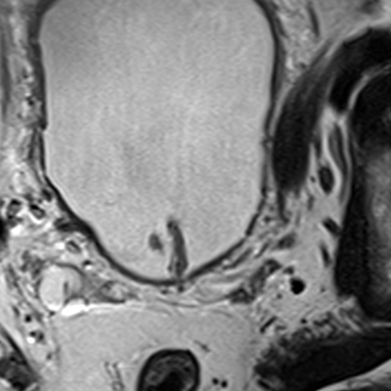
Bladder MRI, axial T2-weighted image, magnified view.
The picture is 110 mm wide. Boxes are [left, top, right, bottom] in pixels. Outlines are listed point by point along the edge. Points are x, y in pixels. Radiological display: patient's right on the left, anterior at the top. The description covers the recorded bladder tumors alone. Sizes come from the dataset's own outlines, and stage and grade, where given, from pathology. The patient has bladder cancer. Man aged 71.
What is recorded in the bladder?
There are two recorded tumor areas on this image, sized in this plane. Area 1: 18 x 8 mm, above its largest section. Area 2: 8 x 5 mm.
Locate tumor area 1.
Box [165, 214, 188, 277].
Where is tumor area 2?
Box [147, 232, 166, 255].